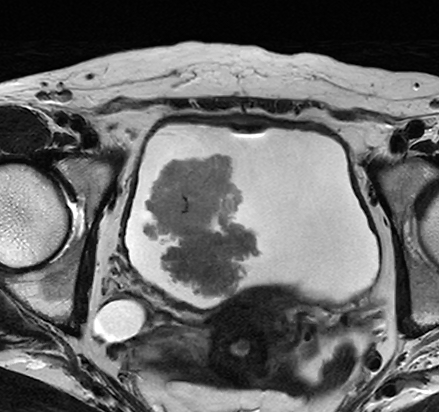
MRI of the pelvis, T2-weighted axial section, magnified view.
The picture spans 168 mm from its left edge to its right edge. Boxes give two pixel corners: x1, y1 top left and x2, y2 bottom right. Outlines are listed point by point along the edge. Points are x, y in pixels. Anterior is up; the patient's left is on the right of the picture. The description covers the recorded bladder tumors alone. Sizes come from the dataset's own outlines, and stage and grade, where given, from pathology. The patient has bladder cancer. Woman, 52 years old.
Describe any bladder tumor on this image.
A bladder mass measures 5.9 x 4.2 cm in this plane.
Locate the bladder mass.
Box x1=140 y1=152 x2=260 y2=300.
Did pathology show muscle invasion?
Pathology: muscle-invasive bladder cancer, pT2, high grade.